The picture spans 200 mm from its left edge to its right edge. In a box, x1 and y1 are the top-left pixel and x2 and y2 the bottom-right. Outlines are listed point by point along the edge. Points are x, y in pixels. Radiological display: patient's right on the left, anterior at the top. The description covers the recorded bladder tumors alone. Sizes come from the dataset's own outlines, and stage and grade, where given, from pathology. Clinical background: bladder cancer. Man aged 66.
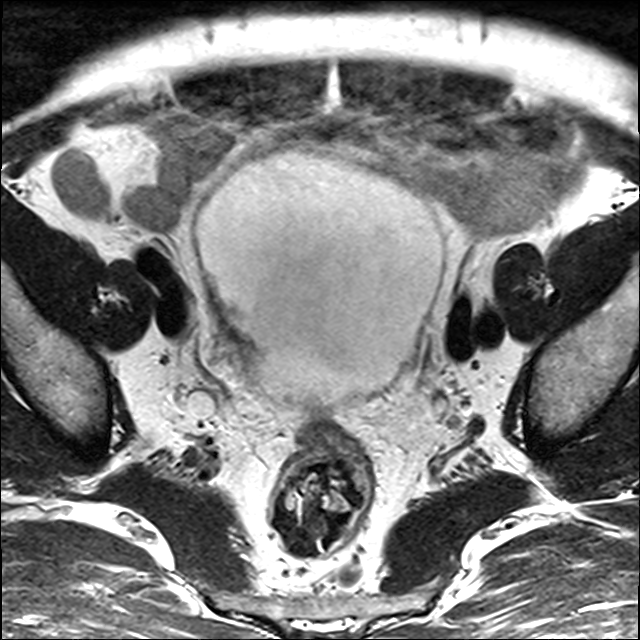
MRI of the bladder, axial T2 slice, whole slice.
There is a bladder mass to the patient's right of the midline, 35 x 14 mm on this image.
The bladder mass occupies outline 203,268 214,275 230,323 256,342 260,350 261,356 256,362 251,362 240,374 231,370 223,354 213,352 212,307.
Pathology: muscle-invasive bladder cancer, pT3, high grade.